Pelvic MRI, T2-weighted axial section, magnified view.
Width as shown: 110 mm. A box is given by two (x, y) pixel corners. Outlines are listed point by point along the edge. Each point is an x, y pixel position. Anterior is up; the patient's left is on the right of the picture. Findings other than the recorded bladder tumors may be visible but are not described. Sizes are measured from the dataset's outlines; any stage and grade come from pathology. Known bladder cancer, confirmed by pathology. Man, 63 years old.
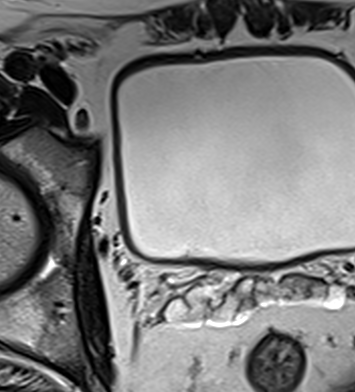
There is a tumor on the patient's right, 4 x 3 mm on this image. It is larger on other slices.
The tumor occupies box (178, 251)-(189, 258).